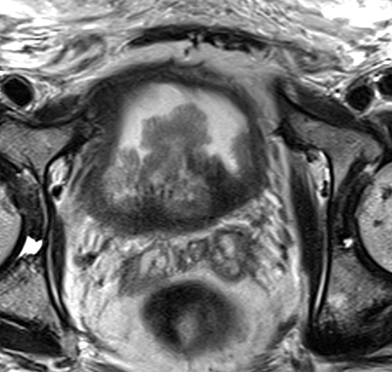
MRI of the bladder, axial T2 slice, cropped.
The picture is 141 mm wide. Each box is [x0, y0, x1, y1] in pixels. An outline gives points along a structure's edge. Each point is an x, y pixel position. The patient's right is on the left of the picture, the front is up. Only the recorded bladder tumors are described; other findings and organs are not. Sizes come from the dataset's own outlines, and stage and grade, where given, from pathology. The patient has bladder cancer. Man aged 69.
A bladder mass is seen; it measures 5.9 x 4.1 cm on this slice.
Bladder mass: box [102, 102, 252, 214].
Pathology recorded a low-grade, non-muscle-invasive tumor (pTa).